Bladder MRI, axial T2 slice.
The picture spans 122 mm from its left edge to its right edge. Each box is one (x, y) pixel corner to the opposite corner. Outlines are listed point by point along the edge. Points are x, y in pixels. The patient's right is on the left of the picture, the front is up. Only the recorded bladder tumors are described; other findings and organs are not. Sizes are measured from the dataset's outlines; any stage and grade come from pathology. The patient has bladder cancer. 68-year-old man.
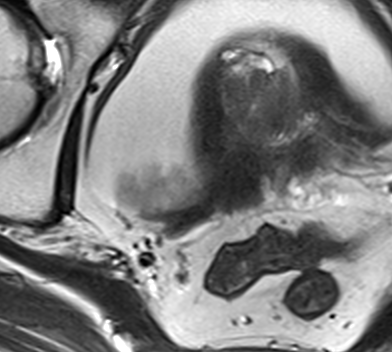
A bladder mass is seen to the patient's right of the midline; it measures 2.9 x 2.0 cm on this slice.
On this image:
- Bladder mass: outline 133,161 143,165 171,165 193,173 199,181 199,197 191,213 171,211 151,215 117,207 111,201 111,193 123,167
Recorded pathology: non-muscle-invasive, Ta.